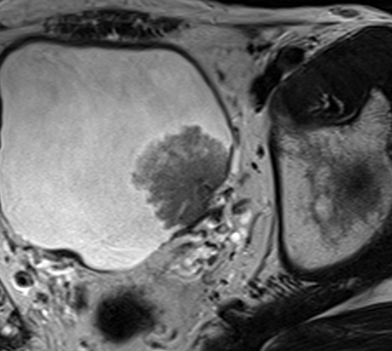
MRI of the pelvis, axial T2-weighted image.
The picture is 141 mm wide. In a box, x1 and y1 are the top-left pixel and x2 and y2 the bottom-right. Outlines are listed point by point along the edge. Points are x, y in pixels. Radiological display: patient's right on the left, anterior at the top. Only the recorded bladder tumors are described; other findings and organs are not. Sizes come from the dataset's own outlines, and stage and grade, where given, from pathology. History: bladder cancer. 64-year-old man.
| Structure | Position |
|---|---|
| tumor | box x1=130 y1=125 x2=225 y2=230 |
There is a tumor to the patient's left of the midline, 40 x 32 mm on this image.
Pathology recorded a low-grade, non-muscle-invasive tumor (pTa).